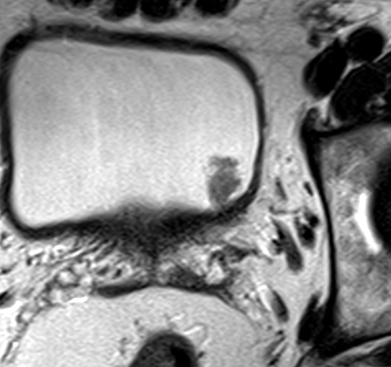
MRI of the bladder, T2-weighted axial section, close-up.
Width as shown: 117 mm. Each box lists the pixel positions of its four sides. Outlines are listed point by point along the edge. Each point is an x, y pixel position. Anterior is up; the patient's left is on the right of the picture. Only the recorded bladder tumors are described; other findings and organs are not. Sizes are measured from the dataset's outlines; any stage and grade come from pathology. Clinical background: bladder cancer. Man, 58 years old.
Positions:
- Bladder tumor: box left=205, top=152, right=239, bottom=206
A bladder tumor is seen to the patient's left of the midline; it measures 17 x 12 mm on this slice.
On pathology this was non-muscle-invasive (Ta, non-invasive papillary carcinoma) and low grade.